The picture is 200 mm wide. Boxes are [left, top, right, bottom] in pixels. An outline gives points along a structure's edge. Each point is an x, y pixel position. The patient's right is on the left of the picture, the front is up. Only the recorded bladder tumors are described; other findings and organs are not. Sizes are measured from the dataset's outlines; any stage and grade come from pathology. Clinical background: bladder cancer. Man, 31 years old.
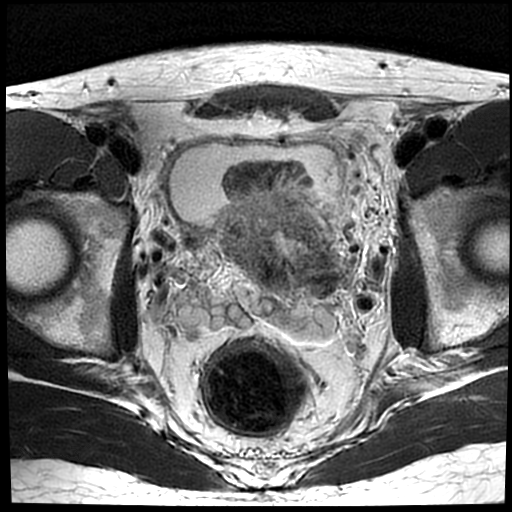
Bladder MRI, axial T2-weighted image.
There is a bladder mass, 65 x 48 mm on this image.
The bladder mass is seen at outline 244,160 305,165 315,186 312,203 329,223 344,261 344,279 330,296 266,290 220,250 213,221 231,205 221,182 229,167.
Pathology recorded a high-grade, muscle-invasive tumor (pT4).